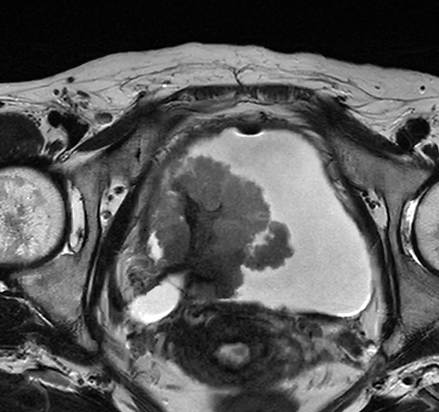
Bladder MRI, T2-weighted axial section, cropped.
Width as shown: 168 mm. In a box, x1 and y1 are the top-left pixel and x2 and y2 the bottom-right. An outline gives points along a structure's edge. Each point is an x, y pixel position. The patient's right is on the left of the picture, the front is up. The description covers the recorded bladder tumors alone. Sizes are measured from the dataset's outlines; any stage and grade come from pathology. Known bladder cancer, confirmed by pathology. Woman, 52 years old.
A tumor is seen; it measures 59 x 52 mm on this slice.
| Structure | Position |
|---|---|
| tumor | box x1=152 y1=155 x2=295 y2=299 |
Pathology: muscle-invasive bladder cancer, pT2, high grade.